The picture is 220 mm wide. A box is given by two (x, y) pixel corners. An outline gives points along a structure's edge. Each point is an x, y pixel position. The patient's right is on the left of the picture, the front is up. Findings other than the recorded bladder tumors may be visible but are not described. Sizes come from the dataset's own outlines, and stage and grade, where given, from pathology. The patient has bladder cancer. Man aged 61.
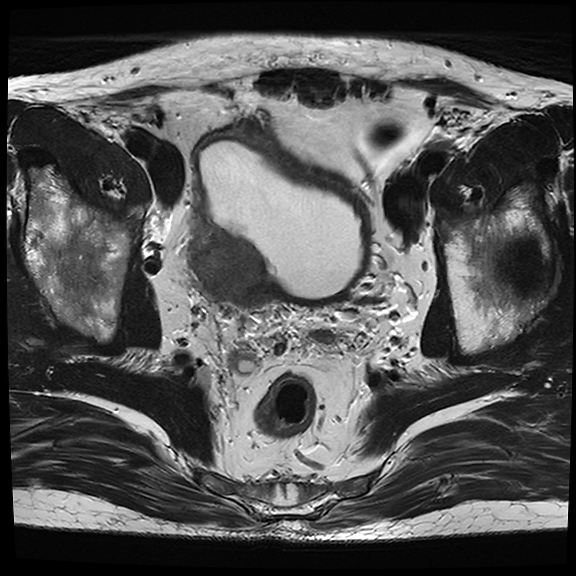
Pelvic MRI, axial T2 slice, full field of view.
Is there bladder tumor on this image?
A mass is seen to the patient's right of the midline; it measures 47 x 29 mm on this slice.
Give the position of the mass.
Box (186, 213)-(288, 308).
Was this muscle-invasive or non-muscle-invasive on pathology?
Recorded pathology: muscle-invasive, T3.